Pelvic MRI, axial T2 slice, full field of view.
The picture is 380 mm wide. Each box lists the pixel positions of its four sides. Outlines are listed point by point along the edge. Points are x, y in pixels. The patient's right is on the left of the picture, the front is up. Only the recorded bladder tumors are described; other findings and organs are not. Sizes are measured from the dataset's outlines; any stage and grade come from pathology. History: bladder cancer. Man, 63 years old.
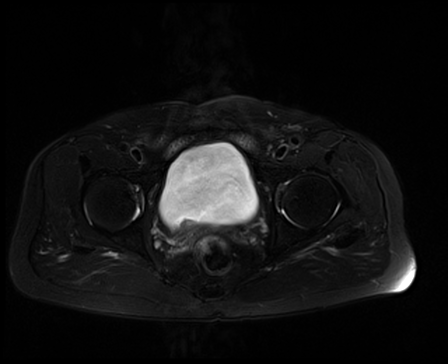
A mass to the patient's right of the midline measures 16 x 8 mm in this plane. Its largest section is on another slice.
The mass lies at box left=178, top=217, right=195, bottom=226.